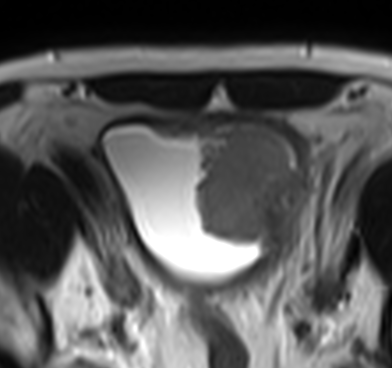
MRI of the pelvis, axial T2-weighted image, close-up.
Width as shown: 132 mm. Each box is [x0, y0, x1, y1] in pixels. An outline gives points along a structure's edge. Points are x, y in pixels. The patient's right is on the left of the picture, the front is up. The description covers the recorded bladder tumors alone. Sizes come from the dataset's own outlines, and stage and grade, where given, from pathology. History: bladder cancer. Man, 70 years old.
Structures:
- Tumor area 1: outline 234,128 256,128 280,143 287,171 302,181 280,238 227,234 203,224 199,185 206,171 199,160 206,150 220,150
- Tumor area 2: outline 213,118 217,118 217,125 206,132 153,132 153,121 178,121 181,125 203,125
There are two recorded tumor areas on this image, sized in this plane. Area 1: 41 x 37 mm. Area 2: 23 x 8 mm.
Pathology recorded a high-grade, muscle-invasive tumor (pT2).